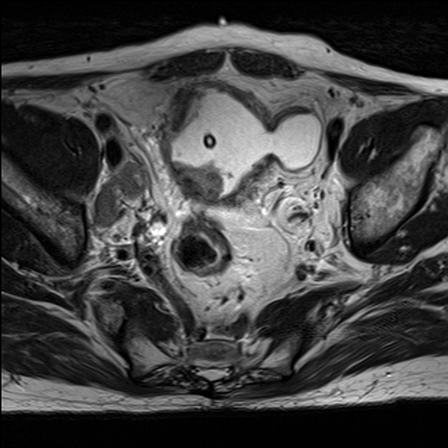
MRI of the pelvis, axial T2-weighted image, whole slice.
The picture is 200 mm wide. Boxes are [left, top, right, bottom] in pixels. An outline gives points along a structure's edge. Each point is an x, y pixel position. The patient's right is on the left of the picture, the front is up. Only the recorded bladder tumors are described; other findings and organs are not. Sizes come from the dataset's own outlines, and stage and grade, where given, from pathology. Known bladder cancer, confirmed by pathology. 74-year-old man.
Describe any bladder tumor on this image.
A bladder mass is seen; it measures 2.7 x 1.4 cm on this slice. This slice lies above its largest section.
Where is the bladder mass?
Outline 175,160 188,164 202,164 209,160 221,179 219,198 213,199 205,195 188,178 178,174 171,164.